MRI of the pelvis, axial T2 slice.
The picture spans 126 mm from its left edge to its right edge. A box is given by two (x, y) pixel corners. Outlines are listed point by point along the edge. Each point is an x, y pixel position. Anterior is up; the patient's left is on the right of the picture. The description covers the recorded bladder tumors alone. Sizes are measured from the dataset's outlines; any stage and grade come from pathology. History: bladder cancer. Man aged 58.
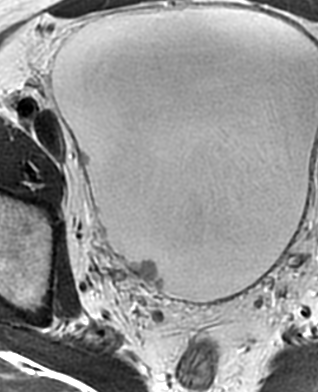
There are two recorded tumor areas on this image, sized in this plane. Area 1: 19 x 9 mm to the patient's right of the midline, largest section on another slice. Area 2: 5 x 4 mm to the patient's right of the midline.
Tumor area 1 is seen at box (125, 260)-(163, 290).
Tumor area 2 occupies box (82, 151)-(89, 163).